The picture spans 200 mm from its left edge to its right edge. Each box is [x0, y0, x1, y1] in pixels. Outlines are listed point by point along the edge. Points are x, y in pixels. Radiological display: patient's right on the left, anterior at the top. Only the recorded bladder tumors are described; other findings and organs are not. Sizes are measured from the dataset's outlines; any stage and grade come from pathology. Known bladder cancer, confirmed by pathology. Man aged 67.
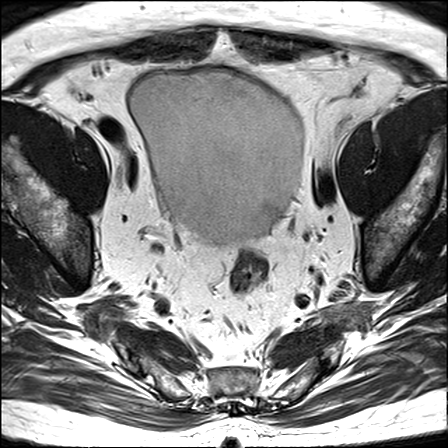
Pelvic MRI, axial T2-weighted image, whole slice.
A bladder mass on the patient's left measures 1.1 x 0.7 cm in this plane. Its largest section is on another slice.
The bladder mass lies at box [260, 200, 282, 217].